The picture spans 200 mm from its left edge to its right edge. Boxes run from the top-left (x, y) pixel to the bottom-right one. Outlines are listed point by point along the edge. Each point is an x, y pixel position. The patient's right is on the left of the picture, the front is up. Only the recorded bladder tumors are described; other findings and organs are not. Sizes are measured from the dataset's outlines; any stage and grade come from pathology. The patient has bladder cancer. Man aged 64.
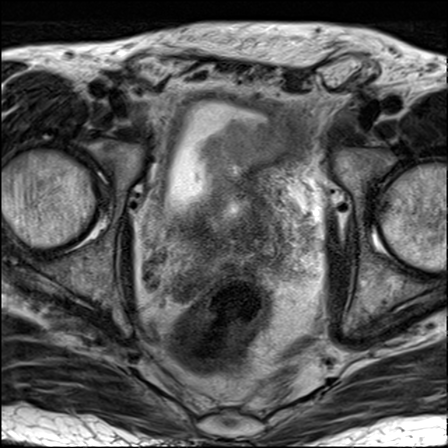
MRI of the pelvis, axial T2 slice, whole slice.
Findings: A bladder tumor measures 6.2 x 4.1 cm in this plane.
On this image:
- Bladder tumor: outline 279,107 296,107 303,114 308,128 304,150 248,174 230,202 216,214 210,214 199,198 191,172 191,156 196,140 223,115 263,118
Pathology: muscle-invasive bladder cancer, pT3, high grade.